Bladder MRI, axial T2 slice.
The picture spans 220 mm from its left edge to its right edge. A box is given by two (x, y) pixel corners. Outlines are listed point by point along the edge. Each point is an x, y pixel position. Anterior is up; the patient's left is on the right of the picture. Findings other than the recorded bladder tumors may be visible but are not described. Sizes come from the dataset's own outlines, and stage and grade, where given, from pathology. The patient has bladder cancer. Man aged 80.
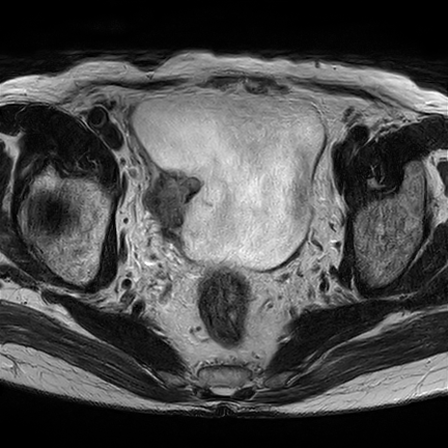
There is a tumor on the patient's right, 3.3 x 3.0 cm on this image.
The tumor lies at box (141, 167)-(202, 230).
Pathology recorded a high-grade, muscle-invasive tumor (pT3).